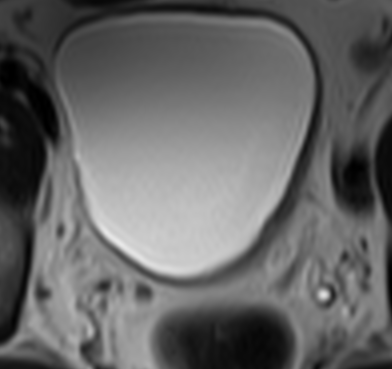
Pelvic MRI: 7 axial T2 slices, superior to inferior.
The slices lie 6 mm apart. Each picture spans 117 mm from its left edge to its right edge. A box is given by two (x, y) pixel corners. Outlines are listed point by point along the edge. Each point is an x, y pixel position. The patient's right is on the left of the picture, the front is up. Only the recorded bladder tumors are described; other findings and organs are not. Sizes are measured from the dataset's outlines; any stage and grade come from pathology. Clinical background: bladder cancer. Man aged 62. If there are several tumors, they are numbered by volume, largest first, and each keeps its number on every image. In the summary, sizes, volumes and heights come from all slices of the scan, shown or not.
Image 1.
The slice passes just above the recorded tumors.
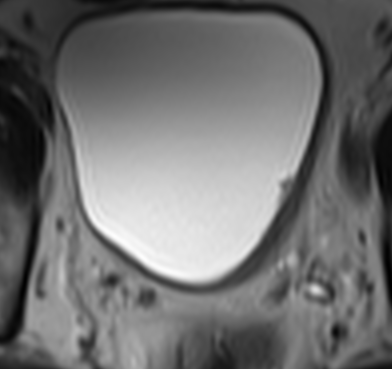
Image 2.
Tumor 2 at box (275, 175)-(294, 202): 10 x 5 mm to the patient's left of the midline, above its largest section.
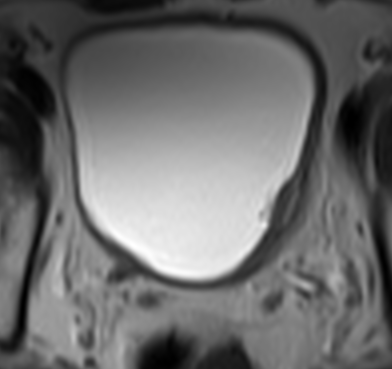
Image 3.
Tumor 2 at outline (296, 165) (296, 181) (281, 213) (269, 221) (261, 221) (261, 209) (269, 205): 2.1 x 0.7 cm to the patient's left of the midline.
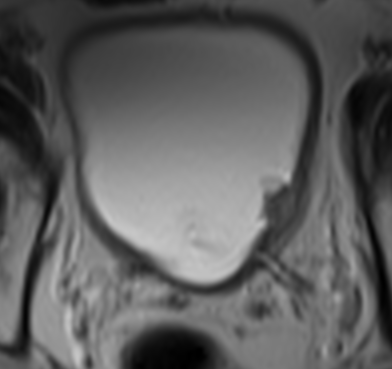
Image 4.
Tumor 2 at box (255, 175)-(294, 222): 1.7 x 1.3 cm on the patient's left.
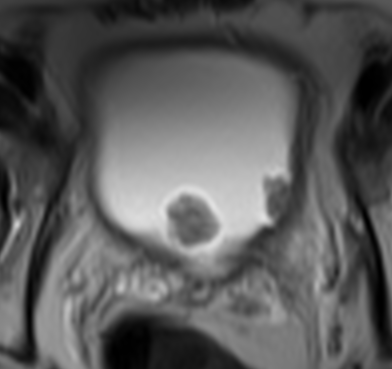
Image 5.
Two tumor areas are recorded; sizes are in this plane. Tumor 1 at box (163, 191)-(222, 246): 1.9 x 1.7 cm. Tumor 2 at box (259, 175)-(294, 222): 1.5 x 1.1 cm on the patient's left.
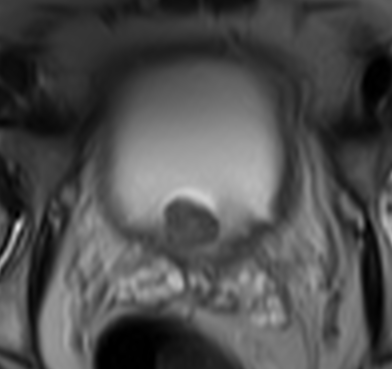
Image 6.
Two tumor areas are recorded; sizes are in this plane. Tumor 1 at box (155, 195)-(218, 246): 2.0 x 1.7 cm. Tumor 2 at box (267, 183)-(282, 214): 10 x 5 mm to the patient's left of the midline, largest section on another slice.
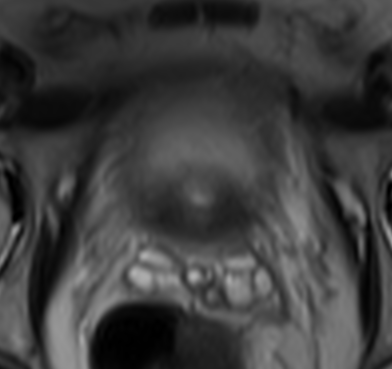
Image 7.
The slice passes just below the recorded tumors.
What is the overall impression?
- There are two recorded bladder tumors.
- Tumor 1: 2.0 x 1.7 x 1.2 cm, about 3 mL; largest cross-section at or near image 6.
- Tumor 2: 1.7 x 1.3 x 3.0 cm on the patient's left, about 2 mL; largest cross-section at or near image 4.
- Pathology, the same for each: non-muscle-invasive, pT1, high grade.